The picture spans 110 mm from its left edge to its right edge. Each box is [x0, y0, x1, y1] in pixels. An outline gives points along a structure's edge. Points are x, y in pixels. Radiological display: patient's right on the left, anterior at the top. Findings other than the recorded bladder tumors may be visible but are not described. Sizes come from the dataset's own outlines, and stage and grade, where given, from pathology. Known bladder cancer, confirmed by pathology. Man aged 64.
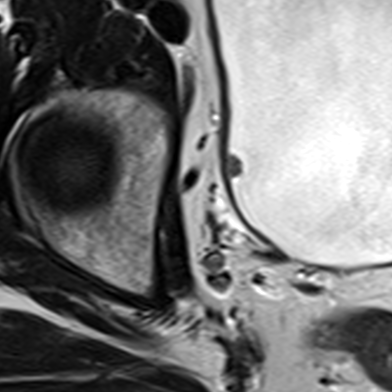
Bladder MRI, axial T2 slice, cropped.
Findings: There is a bladder tumor on the patient's right, 8 x 7 mm on this image.
On this image:
- Bladder tumor: box [225, 154, 242, 179]
Pathology recorded a high-grade, non-muscle-invasive tumor (pT1).